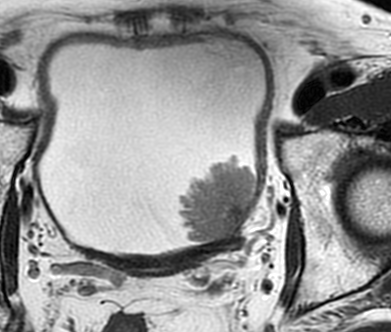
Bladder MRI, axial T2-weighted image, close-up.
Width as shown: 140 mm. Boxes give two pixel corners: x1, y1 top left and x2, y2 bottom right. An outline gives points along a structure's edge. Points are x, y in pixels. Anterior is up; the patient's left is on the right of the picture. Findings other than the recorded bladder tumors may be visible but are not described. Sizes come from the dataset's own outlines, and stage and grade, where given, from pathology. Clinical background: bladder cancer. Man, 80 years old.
A bladder tumor is seen to the patient's left of the midline; it measures 36 x 24 mm on this slice.
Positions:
- Bladder tumor: outline 231,154 248,165 256,177 255,189 234,232 209,241 185,239 176,220 177,196 188,178
Recorded pathology: non-muscle-invasive, Ta.